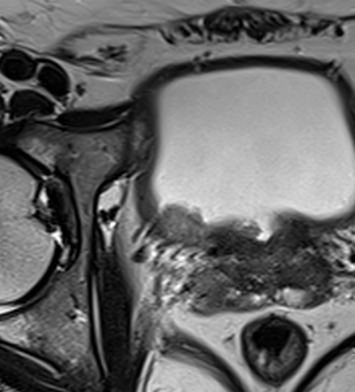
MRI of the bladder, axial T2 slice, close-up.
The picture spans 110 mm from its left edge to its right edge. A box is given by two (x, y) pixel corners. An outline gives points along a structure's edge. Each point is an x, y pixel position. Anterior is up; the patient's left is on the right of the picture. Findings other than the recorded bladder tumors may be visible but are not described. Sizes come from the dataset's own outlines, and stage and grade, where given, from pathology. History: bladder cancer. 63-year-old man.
Findings: A tumor to the patient's right of the midline measures 16 x 13 mm in this plane.
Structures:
- Tumor: outline (170, 203) (185, 203) (193, 213) (199, 207) (201, 225) (205, 227) (201, 241) (183, 243) (164, 231) (160, 217) (162, 209)
Pathology: non-muscle-invasive bladder cancer, pTa, high grade.